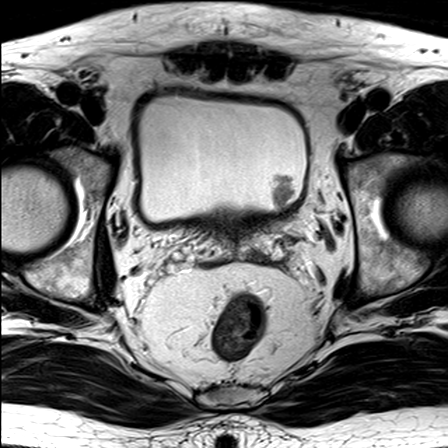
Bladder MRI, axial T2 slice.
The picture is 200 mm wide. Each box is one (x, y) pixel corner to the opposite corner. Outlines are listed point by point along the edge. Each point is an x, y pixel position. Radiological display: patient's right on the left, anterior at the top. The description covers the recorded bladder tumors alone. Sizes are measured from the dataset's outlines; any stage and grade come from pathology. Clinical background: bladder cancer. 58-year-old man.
A bladder tumor is seen to the patient's left of the midline; it measures 1.7 x 1.2 cm on this slice.
[{"name": "bladder tumor", "at": "box (270, 172) to (293, 208)"}]
Pathology recorded a low-grade, non-muscle-invasive tumor (pTa).